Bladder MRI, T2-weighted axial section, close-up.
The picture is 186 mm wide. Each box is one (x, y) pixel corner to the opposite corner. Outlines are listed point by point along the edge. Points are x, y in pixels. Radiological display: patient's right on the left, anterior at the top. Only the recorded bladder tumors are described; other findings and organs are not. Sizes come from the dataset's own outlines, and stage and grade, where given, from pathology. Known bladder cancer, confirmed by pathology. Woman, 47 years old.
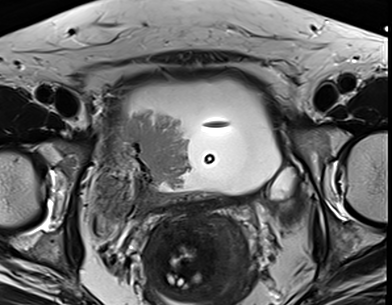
Two tumor areas are recorded; sizes are in this plane. Area 1: 5.8 x 4.5 cm on the patient's right. Area 2: 1.8 x 1.4 cm to the patient's left of the midline.
Tumor area 1 is seen at outline 134,109 162,111 182,122 179,128 190,138 192,170 182,176 183,188 172,190 169,184 142,203 133,203 121,220 112,220 103,209 109,146 120,132 124,113.
Tumor area 2: outline 293,178 296,178 296,187 293,195 297,196 297,201 292,212 286,212 279,209 275,205 275,201 274,200 270,201 270,199 274,199 279,191 284,190 292,182.
Pathology recorded a low-grade, non-muscle-invasive tumor (pTa).